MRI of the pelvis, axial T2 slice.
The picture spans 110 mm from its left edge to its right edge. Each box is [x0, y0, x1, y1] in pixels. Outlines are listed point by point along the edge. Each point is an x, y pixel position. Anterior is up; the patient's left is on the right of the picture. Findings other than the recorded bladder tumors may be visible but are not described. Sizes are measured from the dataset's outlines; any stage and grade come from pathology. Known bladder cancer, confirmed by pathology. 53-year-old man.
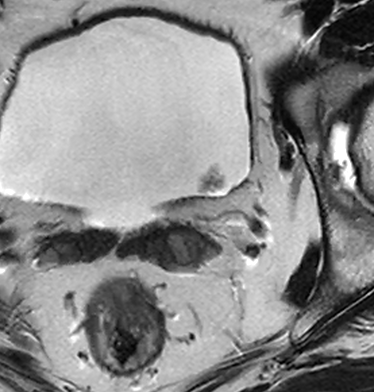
A tumor on the patient's left measures 10 x 8 mm in this plane. This slice lies below its largest section.
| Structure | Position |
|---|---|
| tumor | box [198, 163, 226, 191] |